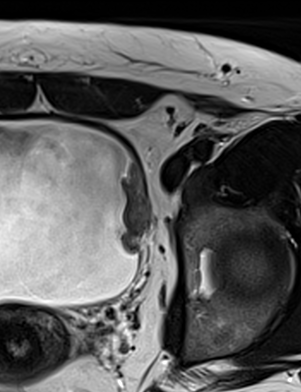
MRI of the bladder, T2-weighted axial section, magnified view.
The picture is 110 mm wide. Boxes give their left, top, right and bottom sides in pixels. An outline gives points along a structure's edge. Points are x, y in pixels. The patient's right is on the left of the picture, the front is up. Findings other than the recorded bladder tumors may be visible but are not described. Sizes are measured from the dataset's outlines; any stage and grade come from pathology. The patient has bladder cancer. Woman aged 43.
A mass is seen on the patient's left; it measures 3.5 x 1.1 cm on this slice.
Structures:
- Mass: outline (132, 160) (137, 167) (146, 206) (146, 218) (141, 230) (141, 242) (136, 245) (141, 251) (139, 254) (125, 252) (120, 244) (122, 232) (127, 228) (122, 223) (127, 196) (122, 189) (120, 180) (127, 170) (127, 165)
Pathology recorded a high-grade, muscle-invasive tumor (pT2).